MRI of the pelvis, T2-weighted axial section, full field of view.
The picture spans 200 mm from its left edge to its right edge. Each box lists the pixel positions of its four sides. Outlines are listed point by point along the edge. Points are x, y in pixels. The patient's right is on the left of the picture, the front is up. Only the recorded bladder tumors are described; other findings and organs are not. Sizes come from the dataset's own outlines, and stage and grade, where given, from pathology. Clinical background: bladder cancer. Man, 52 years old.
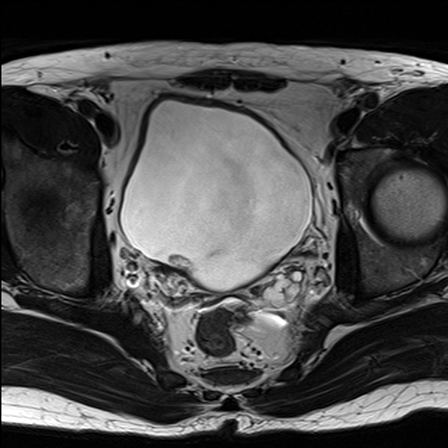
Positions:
- Bladder mass: box left=167, top=255, right=196, bottom=272
A bladder mass on the patient's right measures 15 x 6 mm in this plane.
Pathology: non-muscle-invasive bladder cancer, pTa, low grade.